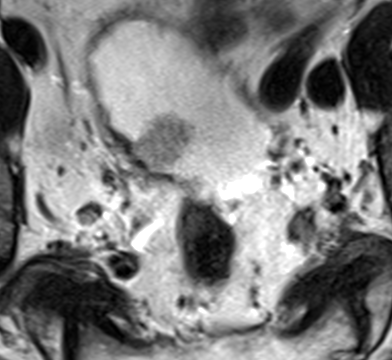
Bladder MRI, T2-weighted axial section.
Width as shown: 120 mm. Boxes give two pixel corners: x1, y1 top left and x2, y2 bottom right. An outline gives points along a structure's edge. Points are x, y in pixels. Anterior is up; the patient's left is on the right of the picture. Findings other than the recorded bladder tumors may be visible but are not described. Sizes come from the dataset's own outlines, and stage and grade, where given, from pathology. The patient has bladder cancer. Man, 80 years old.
A mass measures 21 x 16 mm in this plane.
The mass lies at box x1=131 y1=113 x2=194 y2=169.
Pathology recorded a high-grade, muscle-invasive tumor (pT2).